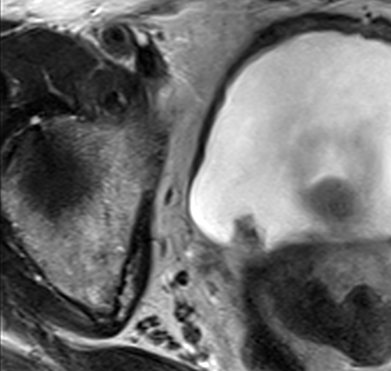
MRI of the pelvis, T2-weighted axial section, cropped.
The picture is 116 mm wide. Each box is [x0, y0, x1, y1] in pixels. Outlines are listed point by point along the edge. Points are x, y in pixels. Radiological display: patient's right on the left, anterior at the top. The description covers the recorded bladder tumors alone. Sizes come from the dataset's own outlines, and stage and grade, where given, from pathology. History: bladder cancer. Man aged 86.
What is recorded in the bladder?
A tumor on the patient's right measures 13 x 11 mm in this plane.
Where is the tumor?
Box [228, 211, 263, 250].
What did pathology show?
Pathology result: pT1, invading subepithelial connective tissue; high grade.